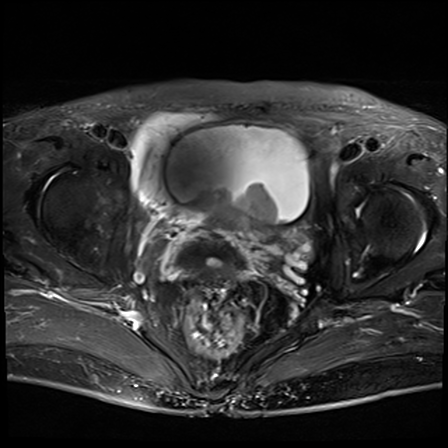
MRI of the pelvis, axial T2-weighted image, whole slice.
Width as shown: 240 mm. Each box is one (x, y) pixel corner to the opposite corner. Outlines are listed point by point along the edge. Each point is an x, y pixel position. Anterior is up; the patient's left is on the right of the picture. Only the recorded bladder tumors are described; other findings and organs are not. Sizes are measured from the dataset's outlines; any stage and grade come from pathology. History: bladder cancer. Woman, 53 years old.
A tumor measures 47 x 29 mm in this plane.
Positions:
- Tumor: box (190, 182) to (275, 230)
Recorded pathology: muscle-invasive, T2.